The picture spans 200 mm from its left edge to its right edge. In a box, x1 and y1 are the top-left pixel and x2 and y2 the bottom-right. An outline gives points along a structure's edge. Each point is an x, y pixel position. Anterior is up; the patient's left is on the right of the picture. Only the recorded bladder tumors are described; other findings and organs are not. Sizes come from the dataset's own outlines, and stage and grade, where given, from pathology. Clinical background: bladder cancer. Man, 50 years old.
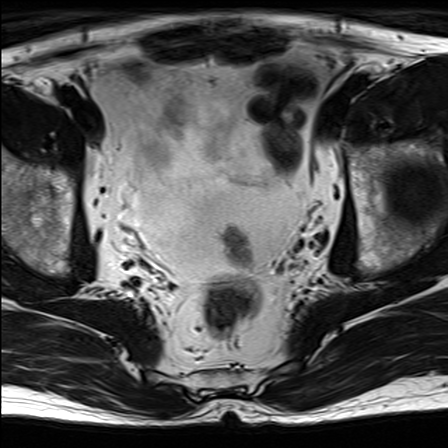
MRI of the bladder, axial T2-weighted image, whole slice.
Findings: A mass measures 24 x 14 mm in this plane.
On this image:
- Mass: outline 233,224 245,233 248,238 254,261 252,272 245,272 240,266 231,266 221,251 224,249 224,242 220,238 214,238 226,231 227,226
Pathology: non-muscle-invasive bladder cancer, pTa, low grade.